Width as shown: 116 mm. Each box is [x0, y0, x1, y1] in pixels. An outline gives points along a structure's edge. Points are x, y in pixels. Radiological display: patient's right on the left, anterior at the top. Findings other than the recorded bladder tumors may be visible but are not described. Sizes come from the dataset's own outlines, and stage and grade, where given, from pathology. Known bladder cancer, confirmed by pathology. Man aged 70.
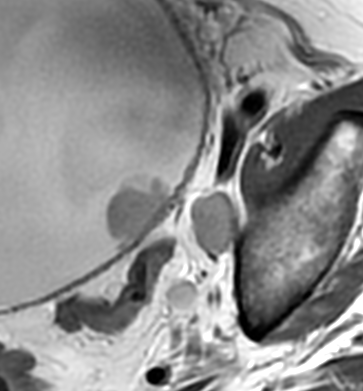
MRI of the pelvis, T2-weighted axial section, cropped.
Findings: A tumor on the patient's left measures 26 x 15 mm in this plane.
On this image:
- Tumor: box [106, 179, 167, 249]
Pathology result: pT1, invading subepithelial connective tissue; high grade.